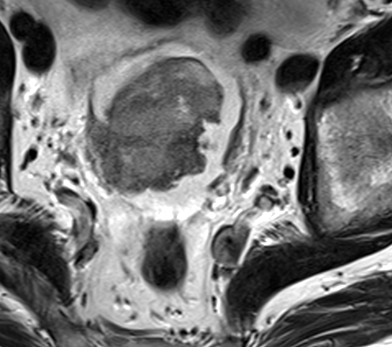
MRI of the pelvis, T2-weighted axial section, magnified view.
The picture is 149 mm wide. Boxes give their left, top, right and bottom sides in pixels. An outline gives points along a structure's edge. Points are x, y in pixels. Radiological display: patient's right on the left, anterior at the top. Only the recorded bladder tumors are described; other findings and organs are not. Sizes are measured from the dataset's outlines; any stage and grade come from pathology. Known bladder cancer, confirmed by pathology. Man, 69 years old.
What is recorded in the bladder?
There is a tumor, 63 x 50 mm on this image.
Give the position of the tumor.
Outline (172, 56) (202, 56) (222, 92) (222, 120) (207, 127) (202, 141) (205, 166) (163, 194) (120, 199) (95, 174) (84, 115) (105, 120) (108, 99) (120, 87).
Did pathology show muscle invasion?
Pathology result: pT2, invading muscle; high grade.